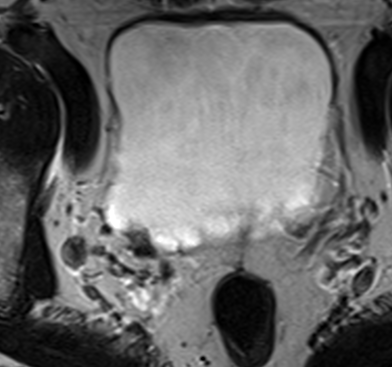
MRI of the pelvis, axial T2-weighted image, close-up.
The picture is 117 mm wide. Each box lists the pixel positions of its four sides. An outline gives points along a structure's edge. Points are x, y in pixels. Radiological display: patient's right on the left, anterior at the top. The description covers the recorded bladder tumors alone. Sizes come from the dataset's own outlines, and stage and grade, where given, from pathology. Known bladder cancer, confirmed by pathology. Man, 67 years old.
Findings: A mass on the patient's right measures 10 x 7 mm in this plane. It is larger on other slices.
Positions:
- Mass: box left=123, top=221, right=151, bottom=245